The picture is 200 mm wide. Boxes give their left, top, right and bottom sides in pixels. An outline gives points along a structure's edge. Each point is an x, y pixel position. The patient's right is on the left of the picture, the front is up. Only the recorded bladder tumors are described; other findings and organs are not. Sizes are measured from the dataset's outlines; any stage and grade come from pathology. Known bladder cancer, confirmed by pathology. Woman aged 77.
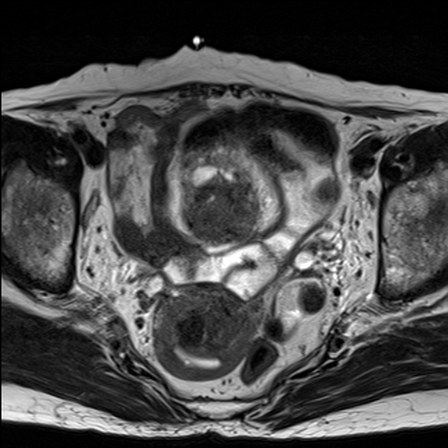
MRI of the pelvis, axial T2 slice, full field of view.
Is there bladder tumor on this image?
There is a bladder tumor, 3.8 x 3.4 cm on this image.
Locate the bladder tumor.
Outline (235, 168) (254, 182) (261, 196) (258, 223) (235, 244) (205, 244) (188, 230) (182, 206) (195, 185) (213, 178) (219, 170) (223, 178) (231, 181).
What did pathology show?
Pathology recorded a high-grade, muscle-invasive tumor (pT4).